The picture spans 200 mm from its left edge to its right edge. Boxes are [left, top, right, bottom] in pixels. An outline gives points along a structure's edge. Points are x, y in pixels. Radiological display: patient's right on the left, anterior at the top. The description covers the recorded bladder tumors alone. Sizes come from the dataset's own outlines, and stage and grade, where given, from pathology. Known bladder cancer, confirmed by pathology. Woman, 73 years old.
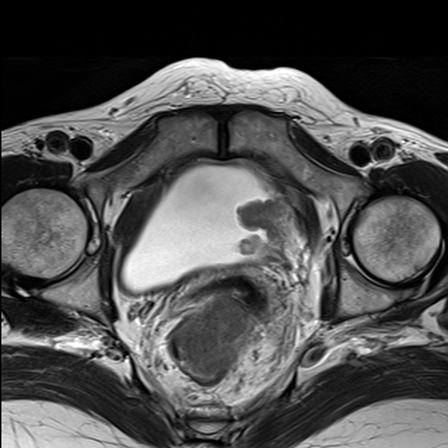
Bladder MRI, axial T2 slice, full field of view.
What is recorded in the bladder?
There are two recorded tumor areas on this image, sized in this plane. Area 1: 26 x 23 mm on the patient's left. Area 2: 15 x 10 mm, above its largest section.
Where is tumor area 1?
Outline 258,198 263,202 266,198 282,198 287,203 287,233 276,245 269,245 262,228 244,230 238,223 235,212 238,206.
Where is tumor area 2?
Outline 248,234 259,235 263,240 262,244 255,247 254,255 241,254 238,249 233,247 233,244 237,240 241,237 242,240.
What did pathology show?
Pathology, the same for each: non-muscle-invasive, pTa, high grade.